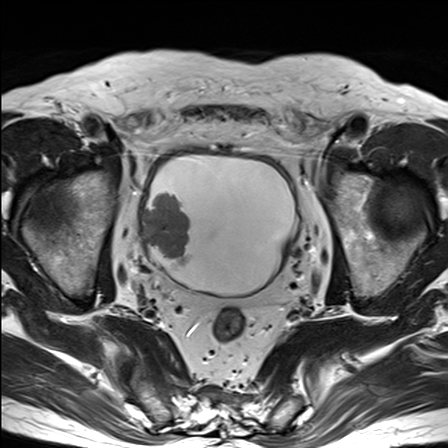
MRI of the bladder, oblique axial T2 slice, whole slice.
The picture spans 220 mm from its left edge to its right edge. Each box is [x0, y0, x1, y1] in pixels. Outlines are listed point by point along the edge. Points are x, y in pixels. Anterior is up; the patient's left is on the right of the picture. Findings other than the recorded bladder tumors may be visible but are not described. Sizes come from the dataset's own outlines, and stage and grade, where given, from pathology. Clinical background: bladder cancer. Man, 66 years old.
Findings: A mass on the patient's right measures 34 x 26 mm in this plane.
On this image:
- Mass: box [140, 192, 189, 258]
Pathology: non-muscle-invasive bladder cancer, pTa, low grade.